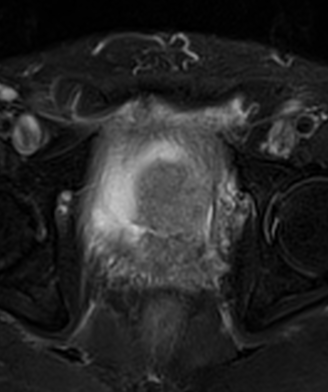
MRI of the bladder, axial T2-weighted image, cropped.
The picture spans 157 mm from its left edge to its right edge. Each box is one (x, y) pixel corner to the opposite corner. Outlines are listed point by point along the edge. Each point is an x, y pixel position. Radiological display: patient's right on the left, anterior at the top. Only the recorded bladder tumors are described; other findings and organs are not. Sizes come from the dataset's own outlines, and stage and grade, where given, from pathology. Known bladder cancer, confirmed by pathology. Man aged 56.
A tumor measures 62 x 47 mm in this plane.
The tumor occupies box (129, 156) to (217, 274).
Pathology recorded a high-grade, muscle-invasive tumor (pT2).